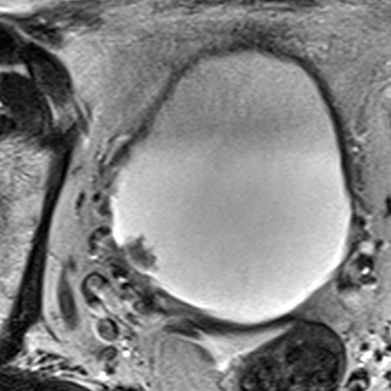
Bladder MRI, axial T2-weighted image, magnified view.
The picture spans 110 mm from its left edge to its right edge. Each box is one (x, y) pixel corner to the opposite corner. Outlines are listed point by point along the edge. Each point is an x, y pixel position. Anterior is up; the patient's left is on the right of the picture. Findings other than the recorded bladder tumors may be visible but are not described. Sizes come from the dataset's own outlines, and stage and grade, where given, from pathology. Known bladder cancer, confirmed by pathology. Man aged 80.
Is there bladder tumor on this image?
There is a mass to the patient's right of the midline, 1.1 x 0.8 cm on this image.
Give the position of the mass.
Box (125, 234) to (153, 266).
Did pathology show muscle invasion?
Pathology recorded a low-grade, muscle-invasive tumor (pT2).